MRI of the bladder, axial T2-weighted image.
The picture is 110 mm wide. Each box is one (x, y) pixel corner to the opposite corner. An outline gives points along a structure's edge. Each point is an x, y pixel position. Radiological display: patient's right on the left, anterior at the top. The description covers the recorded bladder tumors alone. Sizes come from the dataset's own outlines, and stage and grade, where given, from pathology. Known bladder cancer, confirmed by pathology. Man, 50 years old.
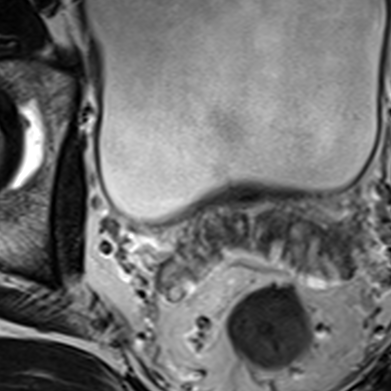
Findings: A bladder tumor measures 5 x 4 mm in this plane. Its largest section is on another slice.
Structures:
- Bladder tumor: box (212, 165) to (228, 177)